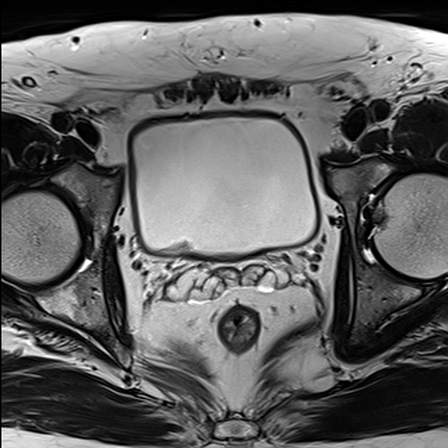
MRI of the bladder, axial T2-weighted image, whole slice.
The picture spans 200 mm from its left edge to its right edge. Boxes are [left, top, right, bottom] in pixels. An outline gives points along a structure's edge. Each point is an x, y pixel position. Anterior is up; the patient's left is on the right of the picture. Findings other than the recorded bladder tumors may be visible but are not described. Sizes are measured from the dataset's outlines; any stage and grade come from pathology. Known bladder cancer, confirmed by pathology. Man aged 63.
Findings: A tumor is seen on the patient's right; it measures 1.6 x 0.6 cm on this slice. This slice lies above its largest section.
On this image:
- Tumor: box [158, 241, 192, 252]